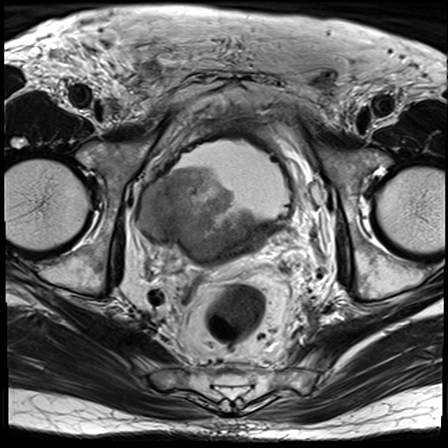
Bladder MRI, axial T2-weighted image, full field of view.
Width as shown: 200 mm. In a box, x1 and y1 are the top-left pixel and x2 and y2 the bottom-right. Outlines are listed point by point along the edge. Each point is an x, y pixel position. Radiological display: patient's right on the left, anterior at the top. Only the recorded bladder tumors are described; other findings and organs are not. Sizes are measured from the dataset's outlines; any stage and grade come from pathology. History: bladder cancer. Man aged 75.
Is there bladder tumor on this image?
There is a bladder mass, 66 x 42 mm on this image.
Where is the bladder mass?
Box x1=133 y1=167 x2=279 y2=258.
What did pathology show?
Pathology: muscle-invasive bladder cancer, pT2, high grade.